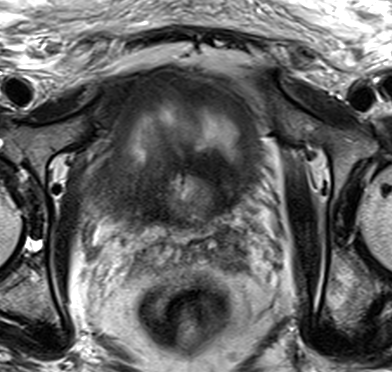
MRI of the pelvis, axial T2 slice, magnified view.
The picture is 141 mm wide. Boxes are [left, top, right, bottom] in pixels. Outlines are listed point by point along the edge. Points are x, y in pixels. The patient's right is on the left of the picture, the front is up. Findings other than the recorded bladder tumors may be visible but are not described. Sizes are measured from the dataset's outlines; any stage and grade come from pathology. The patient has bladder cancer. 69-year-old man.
There are two recorded tumor areas on this image, sized in this plane. Area 1: 37 x 20 mm, largest section on another slice. Area 2: 14 x 13 mm on the patient's right.
Structures:
- Tumor area 1: outline 175,110 188,110 198,115 203,120 203,136 222,136 234,149 236,160 227,160 215,144 198,148 191,137 163,127 156,130 149,151 141,151 141,129 151,120 172,120
- Tumor area 2: outline 118,153 127,153 129,156 139,160 139,172 136,184 132,188 113,186 113,174 116,168